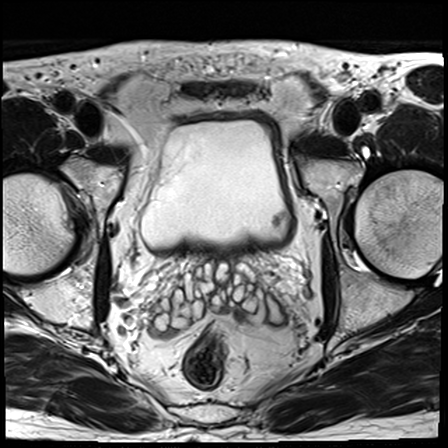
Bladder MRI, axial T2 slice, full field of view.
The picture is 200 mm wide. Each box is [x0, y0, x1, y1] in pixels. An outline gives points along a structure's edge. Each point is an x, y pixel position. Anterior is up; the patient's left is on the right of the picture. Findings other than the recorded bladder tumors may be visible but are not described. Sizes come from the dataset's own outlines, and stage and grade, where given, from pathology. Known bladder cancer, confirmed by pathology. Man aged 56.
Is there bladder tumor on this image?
A tumor on the patient's left measures 1.1 x 0.7 cm in this plane.
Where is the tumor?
Box [270, 209, 290, 229].
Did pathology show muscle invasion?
Pathology recorded a low-grade, non-muscle-invasive tumor (pTa).